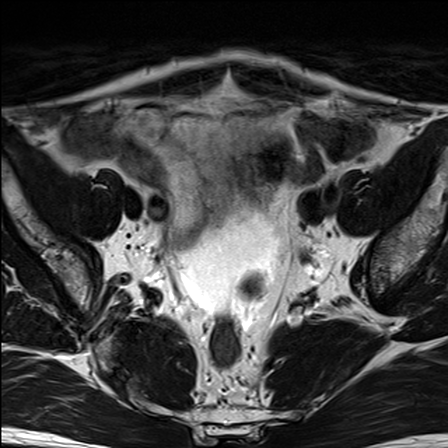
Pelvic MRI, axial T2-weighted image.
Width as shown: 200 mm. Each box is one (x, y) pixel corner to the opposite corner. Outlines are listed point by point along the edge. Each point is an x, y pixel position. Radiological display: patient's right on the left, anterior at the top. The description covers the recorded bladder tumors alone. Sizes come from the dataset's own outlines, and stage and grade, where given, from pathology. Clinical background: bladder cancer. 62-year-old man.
Findings: A mass measures 18 x 16 mm in this plane.
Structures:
- Mass: outline 270,184 277,184 277,189 272,196 268,216 262,216 258,207 244,202 244,191 247,188 266,186
Pathology result: pT2, invading muscle; high grade.